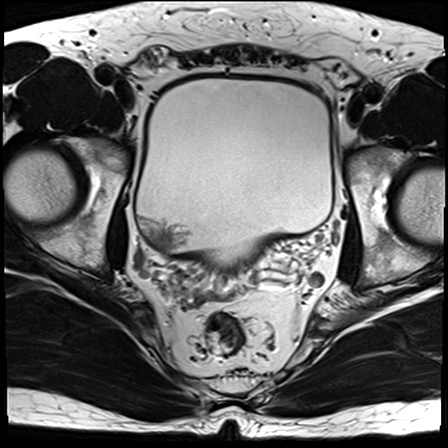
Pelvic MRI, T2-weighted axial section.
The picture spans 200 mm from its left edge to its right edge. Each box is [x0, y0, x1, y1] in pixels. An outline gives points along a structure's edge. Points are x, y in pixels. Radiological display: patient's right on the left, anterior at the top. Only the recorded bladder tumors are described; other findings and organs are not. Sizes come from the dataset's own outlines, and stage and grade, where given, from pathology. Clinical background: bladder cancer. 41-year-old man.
A mass to the patient's right of the midline measures 2.7 x 1.6 cm in this plane.
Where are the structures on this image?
Mass: outline 140,210 150,217 165,216 171,223 181,223 188,226 191,228 191,233 186,237 188,242 185,247 167,252 161,247 153,244 137,223 137,213.
Recorded pathology: non-muscle-invasive, Ta.